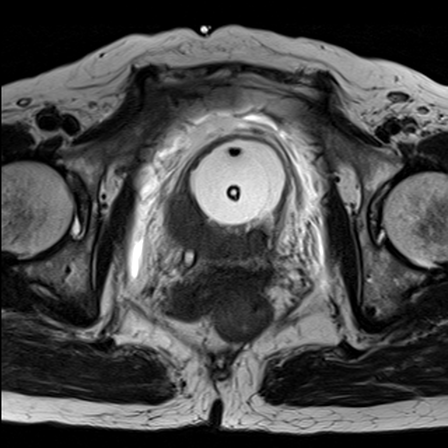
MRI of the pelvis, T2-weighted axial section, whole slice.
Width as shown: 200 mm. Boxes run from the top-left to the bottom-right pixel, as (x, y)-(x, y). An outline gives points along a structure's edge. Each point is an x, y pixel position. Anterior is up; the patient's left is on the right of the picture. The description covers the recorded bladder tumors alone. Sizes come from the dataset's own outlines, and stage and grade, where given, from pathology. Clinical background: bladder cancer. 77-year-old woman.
The tumor is seen at box (158, 178)-(273, 264).
A tumor is seen; it measures 56 x 32 mm on this slice.
Pathology recorded a high-grade, muscle-invasive tumor (pT4).